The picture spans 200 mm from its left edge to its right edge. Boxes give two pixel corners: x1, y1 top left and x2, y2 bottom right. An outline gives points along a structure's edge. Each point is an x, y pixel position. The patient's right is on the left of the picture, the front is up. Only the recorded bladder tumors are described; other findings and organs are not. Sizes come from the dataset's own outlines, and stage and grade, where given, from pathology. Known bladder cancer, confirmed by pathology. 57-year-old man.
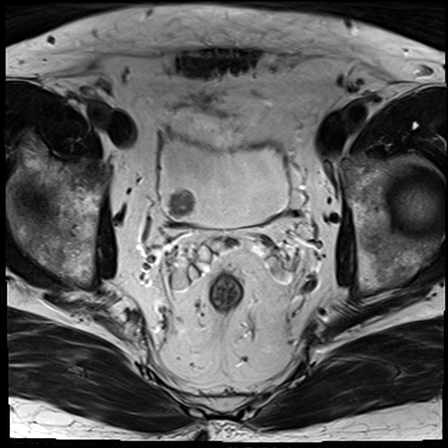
Bladder MRI, T2-weighted axial section, full field of view.
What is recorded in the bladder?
A mass is seen to the patient's right of the midline; it measures 15 x 12 mm on this slice.
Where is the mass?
Box x1=167 y1=188 x2=194 y2=219.
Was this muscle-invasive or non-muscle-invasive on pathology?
Pathology: non-muscle-invasive bladder cancer, pTa, low grade.